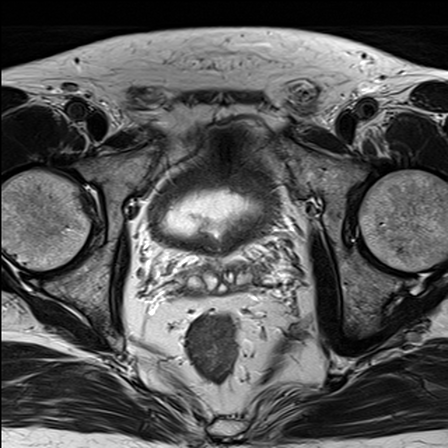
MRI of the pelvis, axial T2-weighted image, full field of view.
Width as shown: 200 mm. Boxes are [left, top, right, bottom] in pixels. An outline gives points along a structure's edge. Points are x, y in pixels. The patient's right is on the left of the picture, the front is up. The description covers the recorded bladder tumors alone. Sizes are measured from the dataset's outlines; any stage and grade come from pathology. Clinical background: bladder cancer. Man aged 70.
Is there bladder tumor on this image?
There is a bladder tumor, 16 x 10 mm on this image. This slice lies below its largest section.
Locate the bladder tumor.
Outline 233,207 240,212 240,219 217,237 216,216.